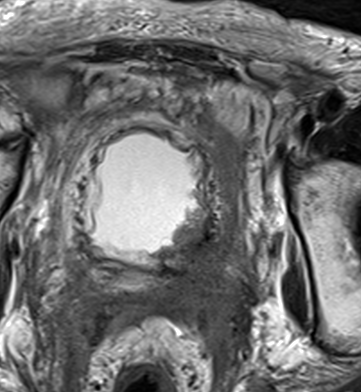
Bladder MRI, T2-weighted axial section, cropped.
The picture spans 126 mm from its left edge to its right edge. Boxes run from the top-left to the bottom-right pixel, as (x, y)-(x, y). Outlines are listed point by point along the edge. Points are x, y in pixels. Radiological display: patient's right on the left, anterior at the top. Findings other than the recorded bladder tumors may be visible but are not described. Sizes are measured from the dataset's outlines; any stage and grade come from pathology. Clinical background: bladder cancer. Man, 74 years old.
Mass: outline (198, 198) (203, 200) (208, 210) (208, 217) (200, 239) (189, 252) (178, 257) (155, 257) (158, 248) (169, 246) (173, 243) (173, 225) (183, 217) (187, 208) (192, 207).
A mass is seen; it measures 27 x 11 mm on this slice.
Pathology recorded a high-grade, muscle-invasive tumor (pT4).